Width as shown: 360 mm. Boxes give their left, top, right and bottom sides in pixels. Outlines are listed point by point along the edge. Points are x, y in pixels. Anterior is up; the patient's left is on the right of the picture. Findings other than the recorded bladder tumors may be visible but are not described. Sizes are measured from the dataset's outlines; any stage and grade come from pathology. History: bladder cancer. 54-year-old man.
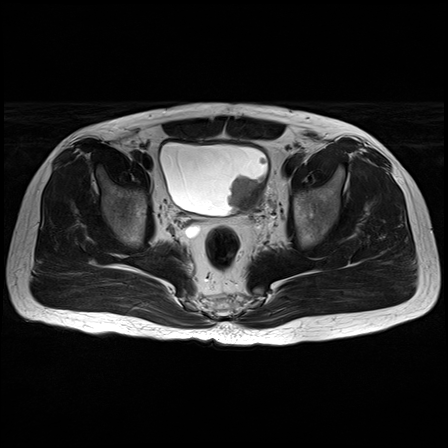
MRI of the pelvis, axial T2-weighted image.
The tumor is seen at box left=227, top=173, right=265, bottom=213.
A tumor to the patient's left of the midline measures 44 x 24 mm in this plane.
On pathology this was muscle-invasive (T2, invading muscle) and high grade.